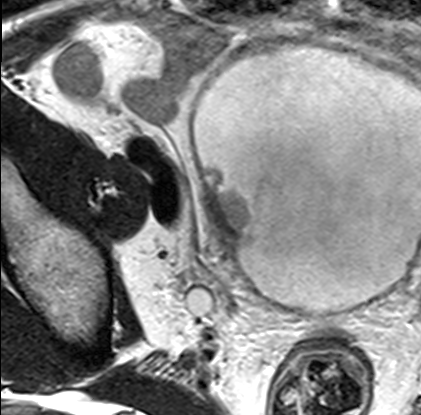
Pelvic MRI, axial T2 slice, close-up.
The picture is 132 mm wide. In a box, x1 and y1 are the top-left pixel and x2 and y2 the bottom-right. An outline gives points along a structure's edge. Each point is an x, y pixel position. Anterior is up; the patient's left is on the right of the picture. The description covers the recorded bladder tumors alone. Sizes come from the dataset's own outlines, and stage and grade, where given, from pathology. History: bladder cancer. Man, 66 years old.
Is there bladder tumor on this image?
There is a bladder tumor on the patient's right, 30 x 17 mm on this image.
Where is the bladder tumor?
Outline 204,166 212,167 223,174 223,178 216,185 219,192 236,188 249,209 250,216 243,222 229,258 205,256 207,223 201,197 201,174.
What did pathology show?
Pathology: muscle-invasive bladder cancer, pT3, high grade.